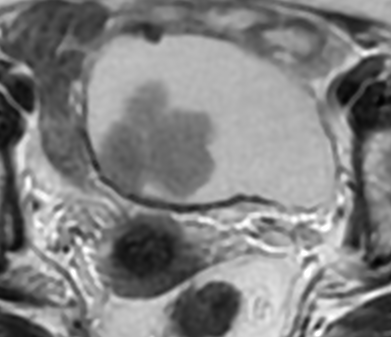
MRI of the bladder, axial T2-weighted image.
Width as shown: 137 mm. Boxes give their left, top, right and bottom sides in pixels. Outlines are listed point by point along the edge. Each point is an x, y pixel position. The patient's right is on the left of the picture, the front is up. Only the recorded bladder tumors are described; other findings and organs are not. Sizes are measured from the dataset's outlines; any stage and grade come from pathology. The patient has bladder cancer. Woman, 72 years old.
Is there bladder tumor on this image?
There is a tumor, 4.5 x 4.3 cm on this image.
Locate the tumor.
Outline (153, 79) (169, 85) (169, 109) (209, 113) (219, 135) (201, 143) (215, 167) (191, 195) (149, 181) (139, 183) (139, 193) (125, 193) (101, 173) (97, 157) (105, 131) (113, 121) (125, 121) (125, 103).
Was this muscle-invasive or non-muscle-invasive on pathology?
Pathology result: pT2, invading muscle; high grade.